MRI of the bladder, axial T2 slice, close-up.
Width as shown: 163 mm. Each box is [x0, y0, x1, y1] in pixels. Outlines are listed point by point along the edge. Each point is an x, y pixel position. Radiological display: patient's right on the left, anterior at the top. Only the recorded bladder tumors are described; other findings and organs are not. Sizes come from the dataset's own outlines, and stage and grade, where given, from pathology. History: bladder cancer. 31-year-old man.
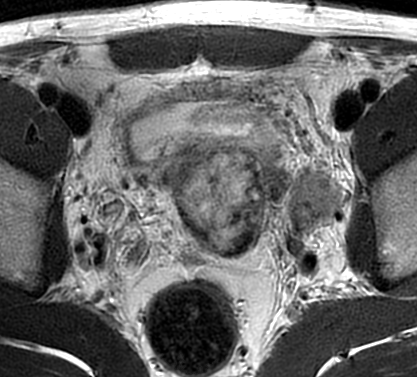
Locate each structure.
The bladder mass occupies outline 258,119 284,133 265,206 250,249 219,254 190,229 179,203 154,187 149,167 178,133 229,136.
A bladder mass is seen; it measures 5.6 x 4.9 cm on this slice.
Recorded pathology: muscle-invasive, T4.